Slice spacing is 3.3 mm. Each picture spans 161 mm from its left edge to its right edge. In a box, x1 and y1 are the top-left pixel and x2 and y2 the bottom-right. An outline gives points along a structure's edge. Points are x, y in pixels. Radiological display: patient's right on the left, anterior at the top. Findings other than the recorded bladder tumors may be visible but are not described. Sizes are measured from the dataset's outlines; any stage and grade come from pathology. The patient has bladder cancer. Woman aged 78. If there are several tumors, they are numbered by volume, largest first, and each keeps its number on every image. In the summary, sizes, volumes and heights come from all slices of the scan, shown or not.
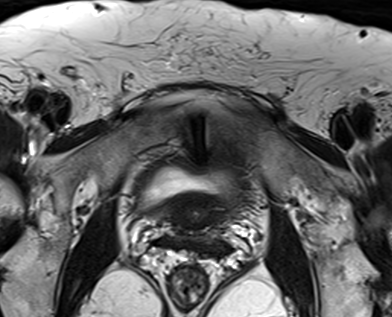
Bladder MRI: 11 axial T2-weighted images, ordered from inferior to superior.
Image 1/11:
The slice passes just below the recorded tumors.
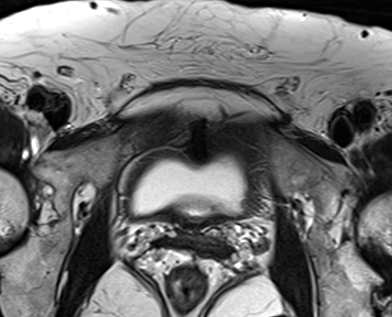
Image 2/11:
Tumor 2 at box x1=239 y1=189 x2=247 y2=210: 10 x 4 mm to the patient's left of the midline, largest section on another slice.
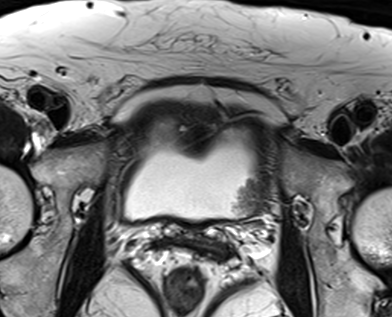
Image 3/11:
Tumor 2 at box x1=230 y1=178 x2=270 y2=215: 18 x 14 mm on the patient's left.
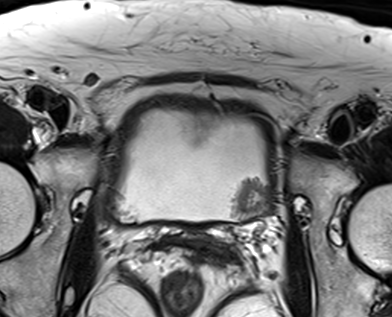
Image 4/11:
Two tumor areas are recorded; sizes are in this plane. Tumor 1 at outline 111,189 119,192 125,198 125,201 122,201 117,196 114,195 113,196 119,204 117,209 128,210 130,215 139,213 137,222 133,218 125,219 123,216 119,221 110,213 107,207 111,203: 18 x 10 mm on the patient's right, larger on other slices. Tumor 2 at box x1=227 y1=176 x2=270 y2=221: 22 x 17 mm to the patient's left of the midline.
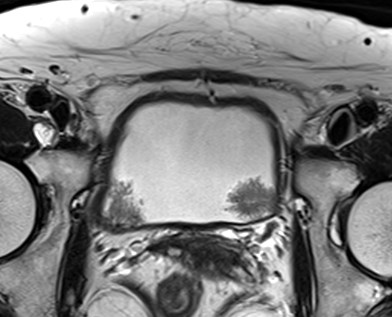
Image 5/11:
Two tumor areas are recorded; sizes are in this plane. Tumor 1 at box x1=100 y1=179 x2=147 y2=229: 23 x 20 mm on the patient's right. Tumor 2 at box x1=224 y1=175 x2=277 y2=220: 23 x 18 mm to the patient's left of the midline.
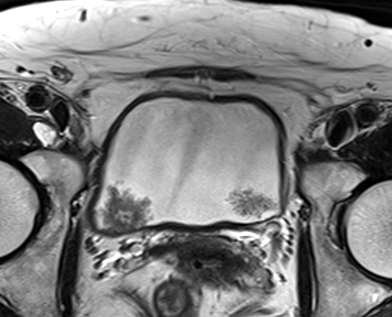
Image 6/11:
There are two recorded tumor areas on this image, sized in this plane. Tumor 1 at box x1=93 y1=179 x2=154 y2=232: 26 x 22 mm on the patient's right. Tumor 2 at box x1=224 y1=184 x2=279 y2=218: 24 x 15 mm to the patient's left of the midline.
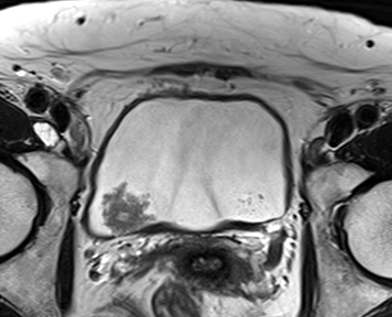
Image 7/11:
There are three recorded tumor areas on this image, sized in this plane. Tumor 1 at box x1=97 y1=181 x2=156 y2=233: 25 x 23 mm to the patient's right of the midline. Tumor 2 (larger area) at box x1=237 y1=196 x2=252 y2=204: 7 x 4 mm on the patient's left, larger on other slices. Tumor 2 (smaller area) at box x1=257 y1=193 x2=264 y2=198: 3 x 3 mm on the patient's left.
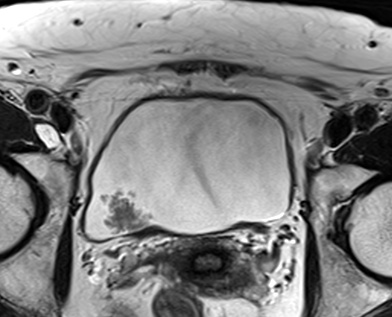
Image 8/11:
There are two recorded tumor areas on this image, sized in this plane. Tumor 1 (larger area) at box x1=99 y1=187 x2=156 y2=236: 25 x 20 mm to the patient's right of the midline. Tumor 1 (smaller area) at box x1=126 y1=190 x2=136 y2=197: 5 x 4 mm on the patient's right.
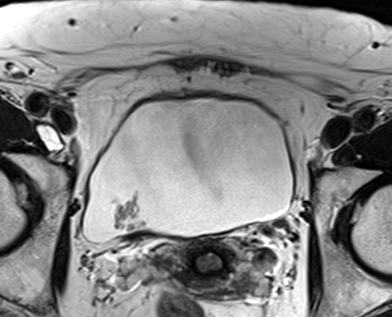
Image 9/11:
Tumor 1 at box x1=111 y1=190 x2=145 y2=230: 19 x 17 mm on the patient's right, largest section on another slice.
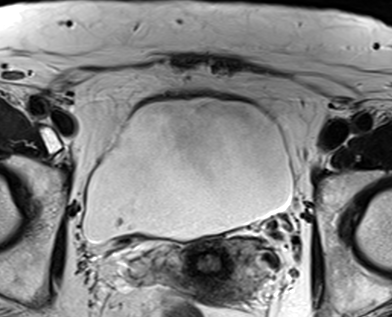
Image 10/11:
There are two recorded tumor areas on this image, sized in this plane. Tumor 1 (larger area) at box x1=116 y1=218 x2=122 y2=227: 5 x 3 mm on the patient's right, largest section on another slice. Tumor 1 (smaller area) at box x1=128 y1=225 x2=133 y2=229: 3 x 2 mm to the patient's right of the midline.
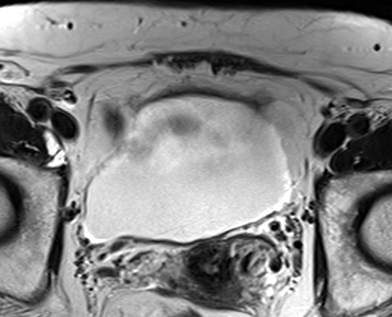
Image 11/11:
This image lies above the recorded tumors.
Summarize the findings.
There are two recorded bladder tumors. Tumor 1: 25 x 23 x 23 mm on the patient's right, about 5 mL; largest cross-section at or near image 7. Tumor 2: 23 x 18 x 20 mm on the patient's left, about 3 mL; largest cross-section at or near image 5. Each is recorded as non-muscle-invasive (pTa), low grade.